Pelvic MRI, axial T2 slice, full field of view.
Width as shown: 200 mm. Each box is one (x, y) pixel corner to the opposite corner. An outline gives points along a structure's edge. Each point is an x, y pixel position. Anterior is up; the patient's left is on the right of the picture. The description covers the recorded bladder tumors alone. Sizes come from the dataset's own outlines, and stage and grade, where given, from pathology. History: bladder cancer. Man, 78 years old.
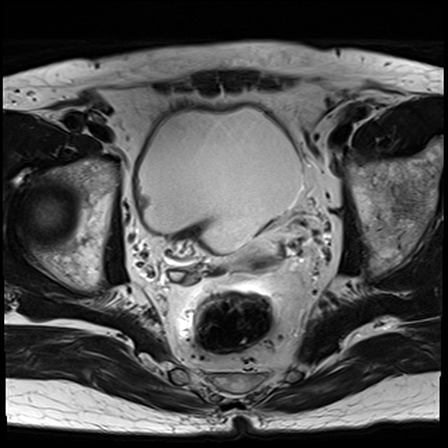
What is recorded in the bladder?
A tumor on the patient's right measures 1.6 x 0.7 cm in this plane. This slice lies below its largest section.
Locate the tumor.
Box (136, 178) to (150, 212).